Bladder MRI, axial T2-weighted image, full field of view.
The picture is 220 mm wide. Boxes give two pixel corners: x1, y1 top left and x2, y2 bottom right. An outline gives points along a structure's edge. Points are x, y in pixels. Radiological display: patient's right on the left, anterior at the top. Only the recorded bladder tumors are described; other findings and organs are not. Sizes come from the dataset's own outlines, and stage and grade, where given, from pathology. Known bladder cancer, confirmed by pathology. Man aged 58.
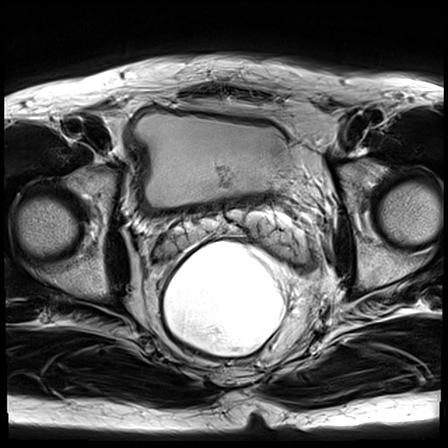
A bladder tumor is seen; it measures 1.6 x 1.1 cm on this slice.
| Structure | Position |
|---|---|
| bladder tumor | box x1=216 y1=162 x2=236 y2=188 |
Pathology result: pTa, non-invasive papillary carcinoma; low grade.